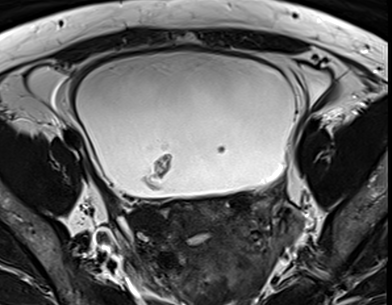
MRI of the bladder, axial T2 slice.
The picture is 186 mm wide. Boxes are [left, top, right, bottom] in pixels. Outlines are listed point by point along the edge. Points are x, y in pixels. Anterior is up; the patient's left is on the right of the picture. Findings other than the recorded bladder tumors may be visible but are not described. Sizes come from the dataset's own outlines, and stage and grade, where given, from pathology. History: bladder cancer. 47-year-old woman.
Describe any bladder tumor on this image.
A bladder tumor is seen; it measures 21 x 13 mm on this slice. It is larger on other slices.
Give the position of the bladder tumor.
Outline 163,151 171,151 170,163 163,178 158,178 157,180 165,184 166,188 162,191 155,191 141,179 142,175 153,167 155,158.